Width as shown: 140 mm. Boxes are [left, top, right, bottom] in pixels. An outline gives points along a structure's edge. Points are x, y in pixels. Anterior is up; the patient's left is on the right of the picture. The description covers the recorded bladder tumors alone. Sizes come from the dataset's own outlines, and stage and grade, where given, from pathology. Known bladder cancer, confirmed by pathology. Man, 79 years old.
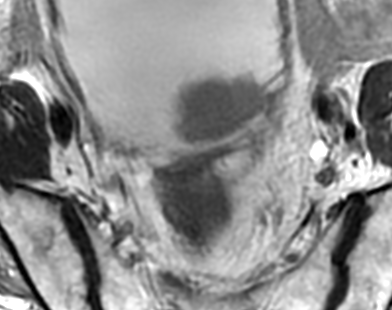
Pelvic MRI, T2-weighted axial section, magnified view.
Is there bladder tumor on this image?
A bladder mass is seen; it measures 39 x 24 mm on this slice.
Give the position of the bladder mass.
Outline 210,73 220,75 230,83 236,73 250,73 261,91 265,95 269,93 269,103 258,108 256,116 232,134 201,144 189,144 177,138 169,128 169,124 179,118 171,97 181,85 197,83.
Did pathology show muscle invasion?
Pathology result: pT2, invading muscle; high grade.